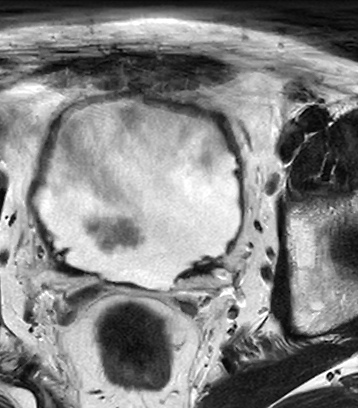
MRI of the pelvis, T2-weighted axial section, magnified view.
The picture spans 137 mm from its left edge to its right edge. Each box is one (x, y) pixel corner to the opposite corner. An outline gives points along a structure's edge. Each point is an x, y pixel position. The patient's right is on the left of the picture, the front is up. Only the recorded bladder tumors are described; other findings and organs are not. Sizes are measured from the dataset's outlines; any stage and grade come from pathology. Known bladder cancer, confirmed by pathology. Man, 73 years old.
A bladder tumor measures 27 x 18 mm in this plane.
The bladder tumor occupies box (81, 215) to (146, 257).
Recorded pathology: non-muscle-invasive, Ta.